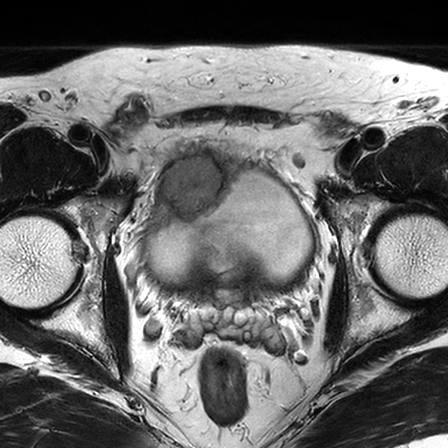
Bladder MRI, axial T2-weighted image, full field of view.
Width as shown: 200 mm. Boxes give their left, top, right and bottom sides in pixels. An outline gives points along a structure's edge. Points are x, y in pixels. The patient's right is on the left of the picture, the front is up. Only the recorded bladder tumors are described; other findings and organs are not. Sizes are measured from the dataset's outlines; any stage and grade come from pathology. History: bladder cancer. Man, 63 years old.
Findings: There is a mass, 60 x 31 mm on this image.
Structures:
- Mass: outline (190, 145) (215, 145) (254, 162) (250, 170) (239, 173) (228, 197) (210, 212) (188, 223) (156, 226) (144, 236) (162, 174) (179, 151)
Pathology result: pT3, invading perivesical tissue; high grade.